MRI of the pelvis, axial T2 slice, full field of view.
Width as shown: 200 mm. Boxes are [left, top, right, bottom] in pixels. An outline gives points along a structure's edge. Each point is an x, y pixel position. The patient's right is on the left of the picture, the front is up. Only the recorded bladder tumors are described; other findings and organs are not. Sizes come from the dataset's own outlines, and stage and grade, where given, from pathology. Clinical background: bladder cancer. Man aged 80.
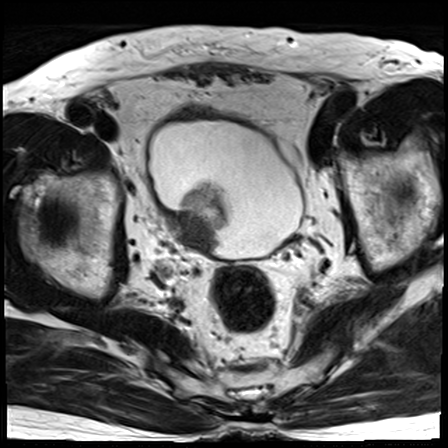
A mass is seen; it measures 3.0 x 2.1 cm on this slice.
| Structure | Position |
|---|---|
| mass | box [181, 181, 229, 247] |
Recorded pathology: muscle-invasive, T2.